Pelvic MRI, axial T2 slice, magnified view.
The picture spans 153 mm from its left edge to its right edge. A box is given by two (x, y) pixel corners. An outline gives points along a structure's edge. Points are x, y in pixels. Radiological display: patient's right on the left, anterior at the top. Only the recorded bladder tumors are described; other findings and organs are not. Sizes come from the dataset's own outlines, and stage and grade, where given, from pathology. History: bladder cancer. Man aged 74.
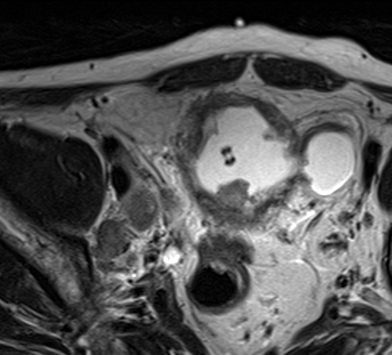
A mass is seen; it measures 16 x 12 mm on this slice. It is larger on other slices.
[{"name": "mass", "at": "box (209, 181)-(250, 208)"}]